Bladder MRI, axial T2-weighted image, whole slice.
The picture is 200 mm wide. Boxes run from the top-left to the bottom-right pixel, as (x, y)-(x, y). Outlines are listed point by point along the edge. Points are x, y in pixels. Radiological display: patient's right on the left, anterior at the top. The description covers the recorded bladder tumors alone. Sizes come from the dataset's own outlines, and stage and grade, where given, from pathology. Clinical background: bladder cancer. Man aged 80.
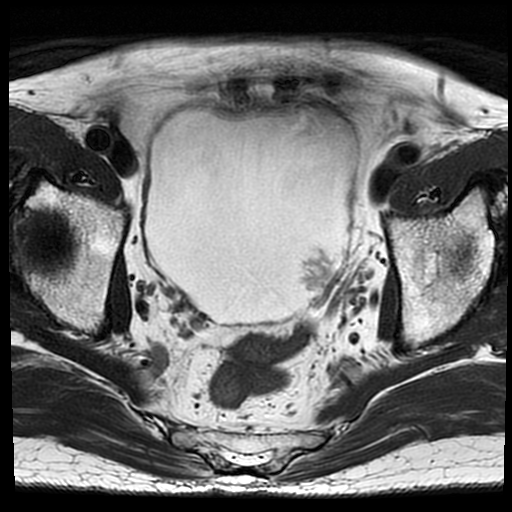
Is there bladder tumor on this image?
A bladder tumor on the patient's left measures 1.8 x 1.4 cm in this plane. This slice lies above its largest section.
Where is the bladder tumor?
Box (299, 247)-(337, 291).